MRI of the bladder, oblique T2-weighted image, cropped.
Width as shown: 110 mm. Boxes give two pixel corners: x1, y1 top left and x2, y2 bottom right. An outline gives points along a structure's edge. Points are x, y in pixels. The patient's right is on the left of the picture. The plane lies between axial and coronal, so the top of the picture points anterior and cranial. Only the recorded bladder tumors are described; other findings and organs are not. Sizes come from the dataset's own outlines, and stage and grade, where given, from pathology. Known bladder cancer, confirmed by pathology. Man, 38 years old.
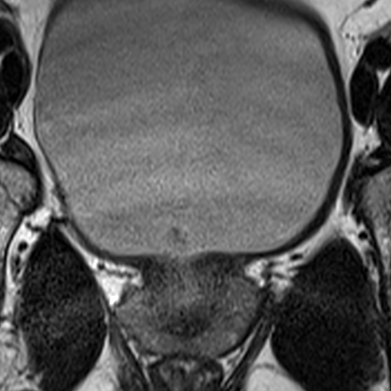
Findings: A tumor measures 6 x 6 mm in this plane. It is larger on other slices.
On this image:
- Tumor: box x1=167 y1=227 x2=186 y2=244